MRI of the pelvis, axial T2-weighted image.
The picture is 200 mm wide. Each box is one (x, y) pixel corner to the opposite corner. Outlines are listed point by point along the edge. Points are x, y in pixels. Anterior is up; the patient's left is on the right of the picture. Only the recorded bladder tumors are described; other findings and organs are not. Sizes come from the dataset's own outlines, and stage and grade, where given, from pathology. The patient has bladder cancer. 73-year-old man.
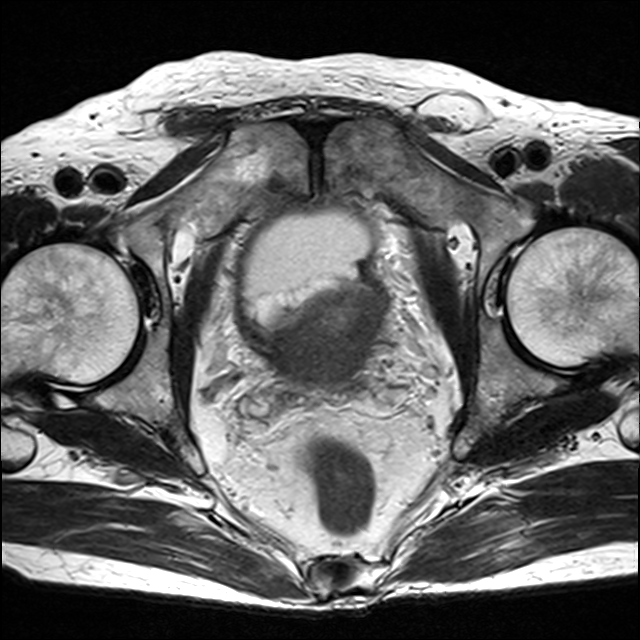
A tumor measures 4.2 x 2.9 cm in this plane.
[{"name": "tumor", "at": "box (263, 278) to (387, 386)"}]
Pathology result: pT3, invading perivesical tissue; high grade.